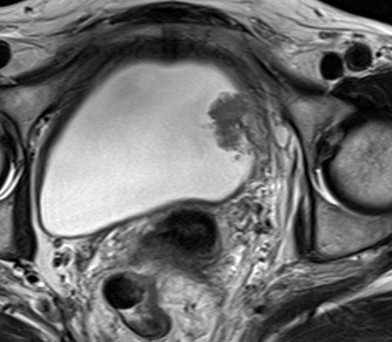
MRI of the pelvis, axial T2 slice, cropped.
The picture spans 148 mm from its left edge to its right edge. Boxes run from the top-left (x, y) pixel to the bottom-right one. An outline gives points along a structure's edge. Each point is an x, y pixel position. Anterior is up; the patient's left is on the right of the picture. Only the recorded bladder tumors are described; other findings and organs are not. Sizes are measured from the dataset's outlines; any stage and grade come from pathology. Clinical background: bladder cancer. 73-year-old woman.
The mass lies at outline 221,92 239,93 261,117 263,146 251,155 241,155 238,161 233,161 238,153 218,146 210,130 201,125 213,120 208,115 210,105.
A mass to the patient's left of the midline measures 28 x 23 mm in this plane.
Pathology result: pTa, non-invasive papillary carcinoma; high grade.